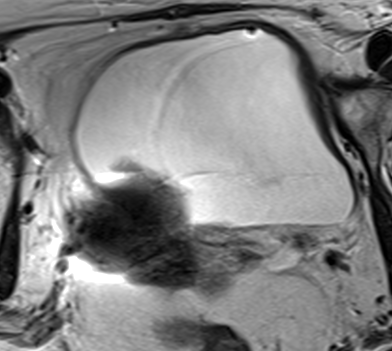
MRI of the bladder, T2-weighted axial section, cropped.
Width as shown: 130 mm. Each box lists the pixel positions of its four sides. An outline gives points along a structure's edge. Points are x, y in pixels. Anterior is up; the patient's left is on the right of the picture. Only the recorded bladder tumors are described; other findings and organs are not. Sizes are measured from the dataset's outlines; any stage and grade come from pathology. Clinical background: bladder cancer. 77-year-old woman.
Findings: A bladder mass is seen; it measures 34 x 16 mm on this slice. Its largest section is on another slice.
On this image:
- Bladder mass: outline (123, 157) (141, 162) (179, 183) (190, 209) (190, 222) (181, 234) (168, 224) (158, 202) (141, 188) (106, 187) (100, 183) (108, 168)